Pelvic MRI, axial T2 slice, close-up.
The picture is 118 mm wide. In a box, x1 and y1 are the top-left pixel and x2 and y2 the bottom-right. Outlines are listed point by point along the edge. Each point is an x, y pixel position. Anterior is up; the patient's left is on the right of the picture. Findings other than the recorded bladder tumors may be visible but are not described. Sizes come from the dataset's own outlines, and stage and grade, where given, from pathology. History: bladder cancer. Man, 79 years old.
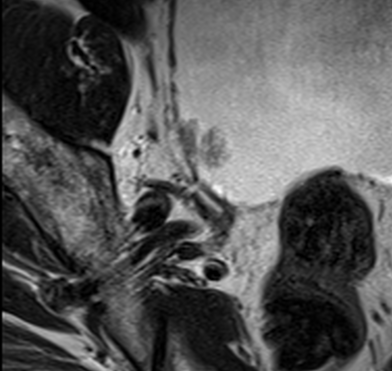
Positions:
- Tumor: outline 192,119 198,123 198,144 202,134 211,127 217,127 223,134 229,152 225,161 202,167 196,159 196,152 194,150 190,154 177,134 177,127
A tumor on the patient's right measures 18 x 13 mm in this plane.
Recorded pathology: non-muscle-invasive, Ta.